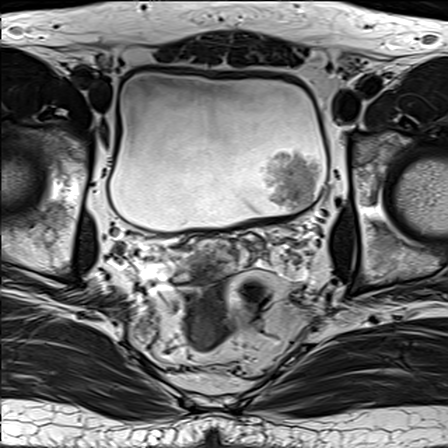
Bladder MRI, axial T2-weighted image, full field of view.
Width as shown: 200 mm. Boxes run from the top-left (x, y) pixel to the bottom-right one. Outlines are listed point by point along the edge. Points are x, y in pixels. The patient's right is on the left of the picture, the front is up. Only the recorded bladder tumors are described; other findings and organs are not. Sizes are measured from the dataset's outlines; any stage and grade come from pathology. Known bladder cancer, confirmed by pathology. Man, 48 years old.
A bladder tumor is seen on the patient's left; it measures 31 x 28 mm on this slice.
[{"name": "bladder tumor", "at": "outline 293,144 298,146 303,154 317,160 321,171 314,186 314,203 298,213 279,209 270,202 268,195 273,195 275,189 265,188 265,178 259,171 259,167 266,165 269,154 289,153"}]
Pathology result: pTa, non-invasive papillary carcinoma; low grade.